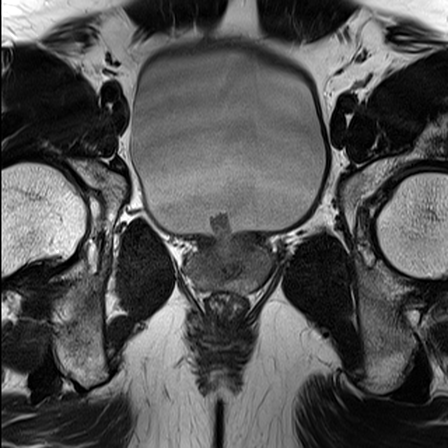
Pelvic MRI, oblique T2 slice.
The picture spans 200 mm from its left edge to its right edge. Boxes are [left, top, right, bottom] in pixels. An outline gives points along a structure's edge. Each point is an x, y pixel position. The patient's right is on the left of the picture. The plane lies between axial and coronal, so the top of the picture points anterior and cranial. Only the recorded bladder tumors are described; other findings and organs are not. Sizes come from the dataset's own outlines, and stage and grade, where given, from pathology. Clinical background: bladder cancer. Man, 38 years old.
A mass is seen; it measures 12 x 11 mm on this slice.
[{"name": "mass", "at": "outline 220,212 227,214 233,228 227,235 216,235 209,223 210,216 214,217"}]
Pathology result: pTa, non-invasive papillary carcinoma; low grade.